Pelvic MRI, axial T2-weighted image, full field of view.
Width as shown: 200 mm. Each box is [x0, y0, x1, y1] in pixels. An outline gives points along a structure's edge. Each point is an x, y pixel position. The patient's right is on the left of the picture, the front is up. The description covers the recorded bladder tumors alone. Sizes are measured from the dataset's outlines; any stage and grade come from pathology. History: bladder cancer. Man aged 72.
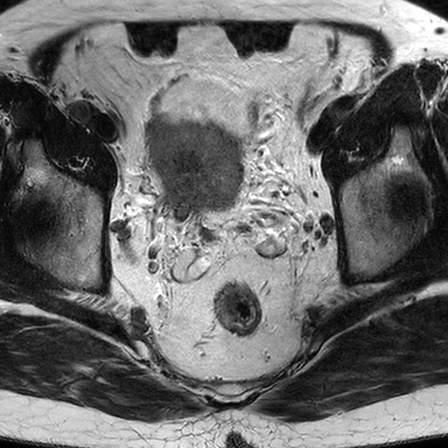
On this image:
- Mass: outline 158,111 211,120 238,134 244,167 240,190 230,204 193,209 182,218 172,215 147,140 148,119
A mass measures 5.4 x 4.7 cm in this plane.
Pathology recorded a high-grade, muscle-invasive tumor (pT4).